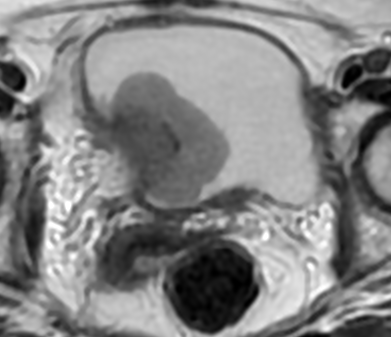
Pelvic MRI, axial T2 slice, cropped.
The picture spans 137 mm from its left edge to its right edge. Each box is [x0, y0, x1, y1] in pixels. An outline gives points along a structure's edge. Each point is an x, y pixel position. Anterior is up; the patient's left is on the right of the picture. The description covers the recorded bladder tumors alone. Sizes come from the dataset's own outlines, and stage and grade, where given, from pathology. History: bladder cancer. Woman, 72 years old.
There is a tumor, 53 x 42 mm on this image.
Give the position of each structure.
The tumor is seen at box [82, 76, 228, 203].
Pathology: muscle-invasive bladder cancer, pT2, high grade.